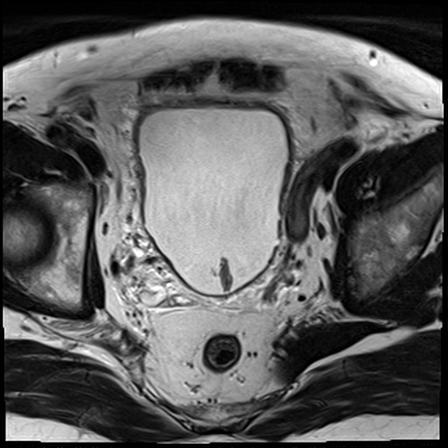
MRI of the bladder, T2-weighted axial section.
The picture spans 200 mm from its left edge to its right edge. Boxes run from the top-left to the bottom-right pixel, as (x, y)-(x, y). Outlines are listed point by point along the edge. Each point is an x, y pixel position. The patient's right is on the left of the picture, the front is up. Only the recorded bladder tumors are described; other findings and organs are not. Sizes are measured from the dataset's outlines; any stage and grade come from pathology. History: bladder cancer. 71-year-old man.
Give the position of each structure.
Tumor area 1: box (218, 256)-(233, 290).
Tumor area 2 lies at box (210, 267)-(216, 276).
Two tumor areas are recorded; sizes are in this plane. Area 1: 16 x 7 mm, larger on other slices. Area 2: 5 x 3 mm.